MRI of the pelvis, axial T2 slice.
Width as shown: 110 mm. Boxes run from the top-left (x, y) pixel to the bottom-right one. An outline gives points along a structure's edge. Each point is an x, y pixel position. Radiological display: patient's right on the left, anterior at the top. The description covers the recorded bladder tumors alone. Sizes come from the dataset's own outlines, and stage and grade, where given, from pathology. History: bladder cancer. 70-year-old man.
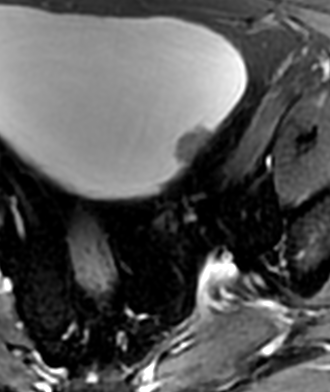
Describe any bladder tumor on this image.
A tumor on the patient's left measures 16 x 10 mm in this plane.
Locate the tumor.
Box (175, 123) to (213, 164).
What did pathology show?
Pathology recorded a low-grade, non-muscle-invasive tumor (pTa).